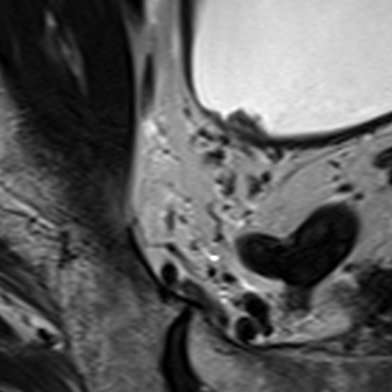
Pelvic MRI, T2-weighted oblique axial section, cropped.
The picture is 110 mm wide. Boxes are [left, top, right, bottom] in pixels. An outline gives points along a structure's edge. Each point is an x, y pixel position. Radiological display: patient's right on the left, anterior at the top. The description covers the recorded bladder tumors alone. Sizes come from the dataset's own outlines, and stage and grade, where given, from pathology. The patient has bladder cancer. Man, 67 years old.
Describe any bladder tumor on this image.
There is a mass to the patient's right of the midline, 19 x 7 mm on this image.
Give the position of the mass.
Box [206, 109, 269, 135].
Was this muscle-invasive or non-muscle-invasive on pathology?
Pathology: non-muscle-invasive bladder cancer, pTa, low grade.